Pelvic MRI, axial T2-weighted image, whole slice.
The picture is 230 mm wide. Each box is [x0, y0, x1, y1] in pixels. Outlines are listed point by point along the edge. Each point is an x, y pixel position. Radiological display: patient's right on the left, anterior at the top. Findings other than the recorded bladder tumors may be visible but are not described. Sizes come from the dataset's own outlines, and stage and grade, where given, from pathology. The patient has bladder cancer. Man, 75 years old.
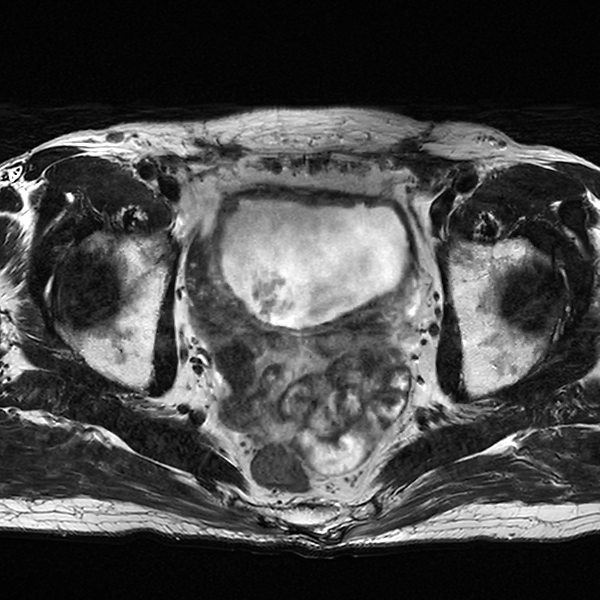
A bladder mass measures 18 x 14 mm in this plane. This slice lies above its largest section.
The bladder mass is seen at box [251, 273, 284, 316].